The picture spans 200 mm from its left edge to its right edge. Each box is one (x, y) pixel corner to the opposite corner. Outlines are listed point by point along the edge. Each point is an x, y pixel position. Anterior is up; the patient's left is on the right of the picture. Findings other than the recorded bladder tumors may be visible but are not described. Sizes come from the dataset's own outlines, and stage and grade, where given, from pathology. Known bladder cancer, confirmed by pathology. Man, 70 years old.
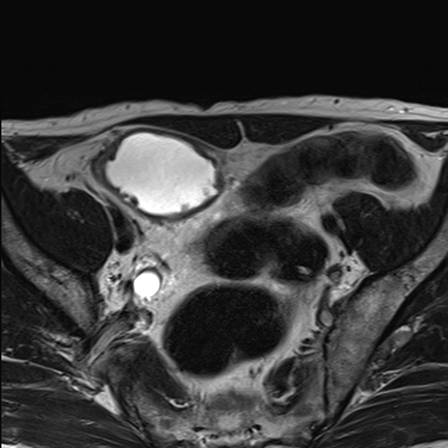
Pelvic MRI, axial T2 slice, full field of view.
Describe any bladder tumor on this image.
There are three recorded tumor areas on this image, sized in this plane. Area 1: 6 x 5 mm, above its largest section. Area 2: 6 x 5 mm on the patient's right. Area 3: 6 x 3 mm, above its largest section. The recorded areas partly overlap.
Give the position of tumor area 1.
Box (200, 186) to (212, 196).
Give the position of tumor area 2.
Box (179, 202) to (188, 212).
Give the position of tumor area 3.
Box (204, 186) to (210, 198).